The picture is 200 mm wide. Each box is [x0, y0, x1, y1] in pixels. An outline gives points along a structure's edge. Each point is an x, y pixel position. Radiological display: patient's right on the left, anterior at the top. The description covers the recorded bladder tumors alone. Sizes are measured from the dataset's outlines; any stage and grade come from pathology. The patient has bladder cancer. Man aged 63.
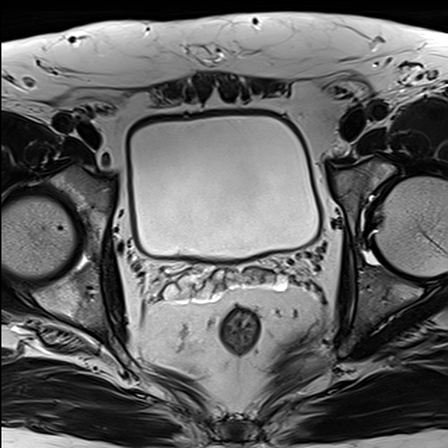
MRI of the pelvis, axial T2 slice.
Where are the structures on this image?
The mass is seen at box [172, 251, 180, 255].
A mass is seen to the patient's right of the midline; it measures 4 x 3 mm on this slice. It is larger on other slices.